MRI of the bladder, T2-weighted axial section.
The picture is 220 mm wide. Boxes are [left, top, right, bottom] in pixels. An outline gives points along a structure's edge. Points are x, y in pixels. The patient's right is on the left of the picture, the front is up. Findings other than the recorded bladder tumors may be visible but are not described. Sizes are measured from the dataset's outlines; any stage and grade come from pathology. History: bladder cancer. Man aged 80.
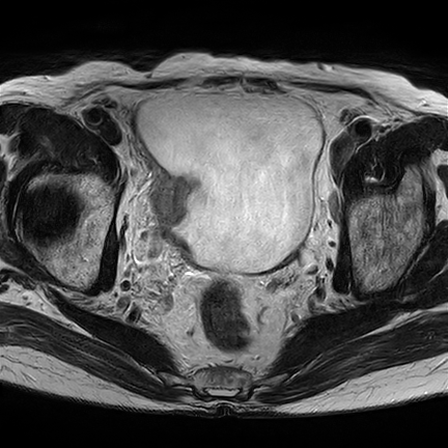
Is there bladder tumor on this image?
There is a bladder mass to the patient's right of the midline, 32 x 23 mm on this image.
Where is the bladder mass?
Outline 162,169 190,179 195,188 187,197 186,215 166,232 149,208 149,184.
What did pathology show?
Pathology result: pT3, invading perivesical tissue; high grade.